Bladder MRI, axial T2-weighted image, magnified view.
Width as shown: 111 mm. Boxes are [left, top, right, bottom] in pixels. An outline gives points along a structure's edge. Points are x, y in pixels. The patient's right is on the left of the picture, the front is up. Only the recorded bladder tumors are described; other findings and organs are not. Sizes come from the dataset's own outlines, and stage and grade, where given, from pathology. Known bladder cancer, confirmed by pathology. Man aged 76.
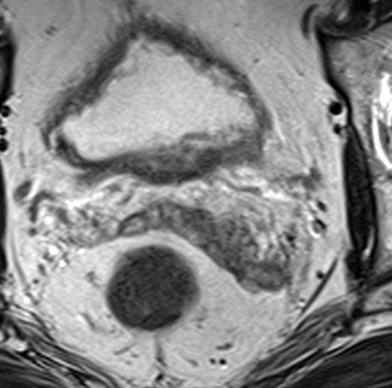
Findings: A mass measures 1.5 x 0.5 cm in this plane.
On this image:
- Mass: box [176, 128, 228, 145]
On pathology this was muscle-invasive (T2, invading muscle) and high grade.